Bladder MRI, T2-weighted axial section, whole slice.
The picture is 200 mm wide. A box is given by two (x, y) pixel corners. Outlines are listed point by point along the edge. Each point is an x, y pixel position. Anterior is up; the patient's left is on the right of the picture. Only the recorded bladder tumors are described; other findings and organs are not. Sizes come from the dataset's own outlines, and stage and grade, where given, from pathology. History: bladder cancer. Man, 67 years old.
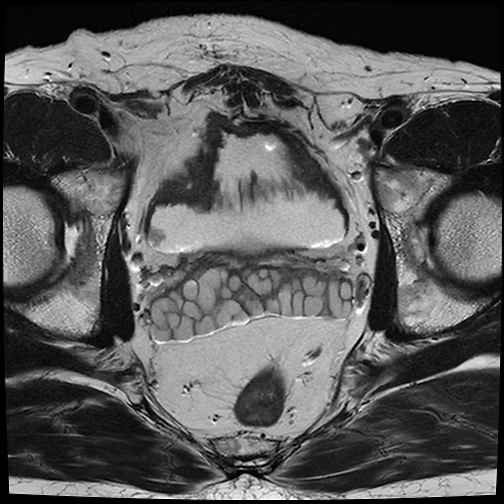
Findings: There is a mass to the patient's right of the midline, 9 x 7 mm on this image.
Structures:
- Mass: box (148, 225)-(165, 247)
Pathology recorded a low-grade, non-muscle-invasive tumor (pTa).